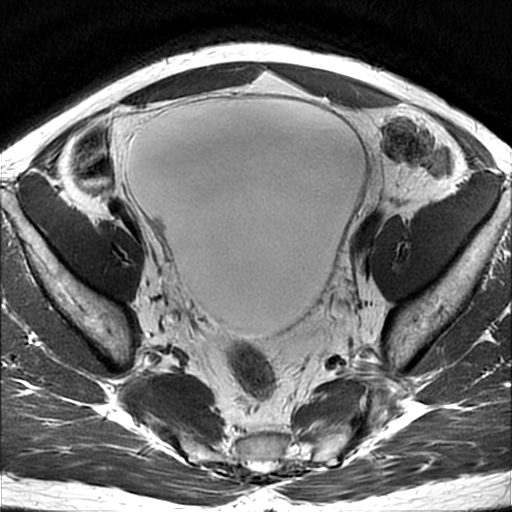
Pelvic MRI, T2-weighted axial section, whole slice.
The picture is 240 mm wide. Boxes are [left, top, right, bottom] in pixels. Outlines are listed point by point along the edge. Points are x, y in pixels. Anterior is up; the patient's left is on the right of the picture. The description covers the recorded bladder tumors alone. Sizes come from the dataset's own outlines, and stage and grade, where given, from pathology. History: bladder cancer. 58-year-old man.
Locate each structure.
The bladder mass lies at box [153, 218, 163, 232].
There is a bladder mass on the patient's right, 8 x 5 mm on this image. Its largest section is on another slice.